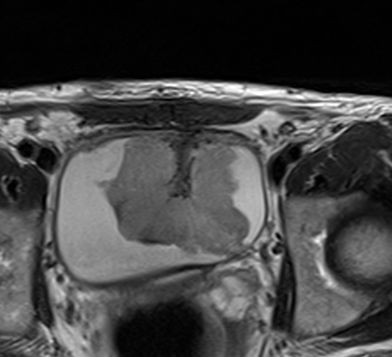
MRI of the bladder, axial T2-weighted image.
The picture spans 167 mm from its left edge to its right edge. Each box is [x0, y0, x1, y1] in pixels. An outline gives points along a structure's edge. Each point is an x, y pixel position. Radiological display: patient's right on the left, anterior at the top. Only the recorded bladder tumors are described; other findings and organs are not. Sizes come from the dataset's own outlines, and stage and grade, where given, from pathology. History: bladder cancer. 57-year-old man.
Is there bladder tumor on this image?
There is a bladder mass, 74 x 66 mm on this image.
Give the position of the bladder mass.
Outline 122,133 238,136 228,143 237,154 231,164 237,189 229,200 245,217 244,240 252,245 231,256 175,244 127,242 113,208 94,187 117,178 124,147 136,136.
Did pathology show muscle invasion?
On pathology this was muscle-invasive (T2, invading muscle) and low grade.